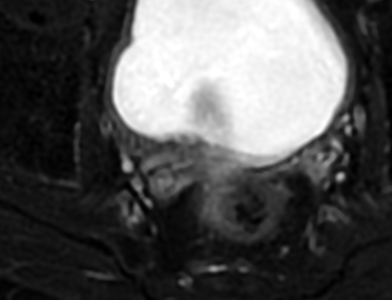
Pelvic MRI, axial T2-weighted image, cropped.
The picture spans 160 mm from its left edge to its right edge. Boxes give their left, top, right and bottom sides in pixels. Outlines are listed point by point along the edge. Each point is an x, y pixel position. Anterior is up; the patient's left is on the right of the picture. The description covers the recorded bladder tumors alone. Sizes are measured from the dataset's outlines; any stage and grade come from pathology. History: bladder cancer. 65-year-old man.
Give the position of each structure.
Mass: box left=188, top=80, right=232, bottom=145.
A mass measures 31 x 20 mm in this plane. It is larger on other slices.